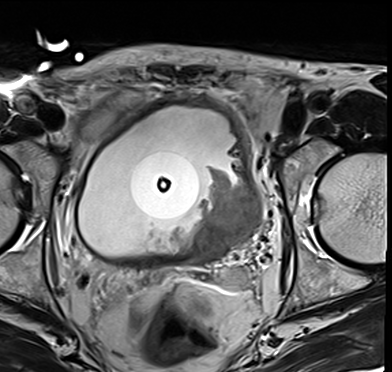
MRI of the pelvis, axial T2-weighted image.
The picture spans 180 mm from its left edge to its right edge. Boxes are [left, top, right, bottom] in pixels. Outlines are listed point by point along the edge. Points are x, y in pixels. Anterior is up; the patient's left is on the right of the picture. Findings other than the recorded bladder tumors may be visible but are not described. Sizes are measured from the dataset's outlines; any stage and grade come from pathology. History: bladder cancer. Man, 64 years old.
There is a bladder mass mainly on the patient's left, 60 x 40 mm on this image. Its largest section is on another slice.
Bladder mass: box [144, 165, 263, 262].